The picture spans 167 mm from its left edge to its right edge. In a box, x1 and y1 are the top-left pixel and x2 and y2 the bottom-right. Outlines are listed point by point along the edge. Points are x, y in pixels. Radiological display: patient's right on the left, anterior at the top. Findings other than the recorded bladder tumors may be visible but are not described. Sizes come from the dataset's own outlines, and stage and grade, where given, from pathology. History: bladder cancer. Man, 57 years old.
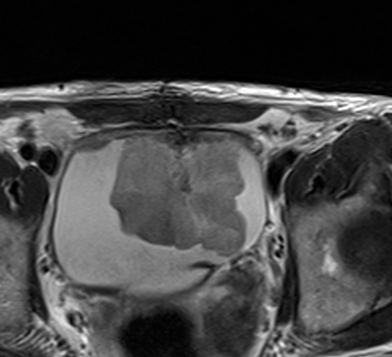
Bladder MRI, axial T2-weighted image.
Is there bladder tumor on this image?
There is a mass, 7.3 x 6.6 cm on this image.
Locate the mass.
Outline 122,133 238,136 235,168 244,185 235,207 247,221 247,242 238,256 120,233 110,200 124,147 136,136.
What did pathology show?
Pathology result: pT2, invading muscle; low grade.